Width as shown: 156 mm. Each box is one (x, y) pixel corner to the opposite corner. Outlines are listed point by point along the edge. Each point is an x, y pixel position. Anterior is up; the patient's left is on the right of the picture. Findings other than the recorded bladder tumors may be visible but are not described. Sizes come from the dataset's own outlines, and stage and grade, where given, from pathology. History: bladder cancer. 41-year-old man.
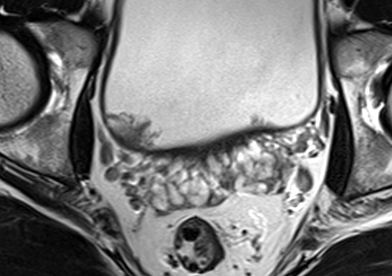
Pelvic MRI, T2-weighted axial section, close-up.
There are two recorded tumor areas on this image, sized in this plane. Area 1: 24 x 13 mm on the patient's right. Area 2: 13 x 7 mm to the patient's left of the midline.
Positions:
- Tumor area 1: outline 112,110 126,110 139,120 150,118 151,126 154,129 161,129 161,136 153,139 153,147 134,145 125,132 118,134 114,128 107,115 107,112
- Tumor area 2: box (250, 112) to (279, 128)
Pathology, the same for each: non-muscle-invasive, pTa, low grade.